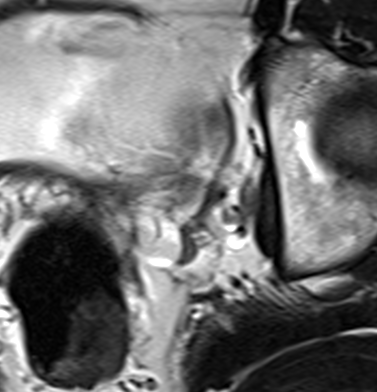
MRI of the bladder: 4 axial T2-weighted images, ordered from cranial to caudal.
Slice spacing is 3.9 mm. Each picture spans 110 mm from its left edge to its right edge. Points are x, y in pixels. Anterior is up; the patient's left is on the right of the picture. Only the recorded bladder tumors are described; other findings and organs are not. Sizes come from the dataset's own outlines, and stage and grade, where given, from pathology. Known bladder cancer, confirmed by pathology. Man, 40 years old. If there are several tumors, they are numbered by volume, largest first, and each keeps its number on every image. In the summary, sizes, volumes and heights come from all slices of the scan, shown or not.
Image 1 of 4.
The slice passes just above the recorded tumor.
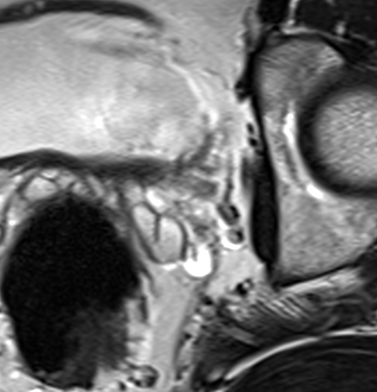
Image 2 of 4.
There are two recorded tumor areas on this image, sized in this plane. Tumor (larger area) at (129, 148): 4 x 4 mm, above its largest section. Tumor (smaller area) at (146, 144): 5 x 3 mm to the patient's left of the midline.
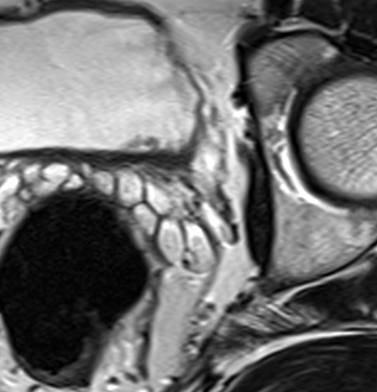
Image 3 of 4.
A mass measures 1.2 x 0.6 cm in this plane. Position: mass (140, 142).
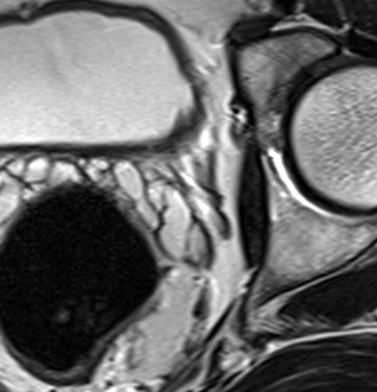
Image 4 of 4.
This image lies below the recorded tumor.
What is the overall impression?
There is one recorded bladder tumor. The tumor: 1.2 x 0.6 cm; largest cross-section at or near image 3. Pathology: non-muscle-invasive bladder cancer, pTa, low grade.